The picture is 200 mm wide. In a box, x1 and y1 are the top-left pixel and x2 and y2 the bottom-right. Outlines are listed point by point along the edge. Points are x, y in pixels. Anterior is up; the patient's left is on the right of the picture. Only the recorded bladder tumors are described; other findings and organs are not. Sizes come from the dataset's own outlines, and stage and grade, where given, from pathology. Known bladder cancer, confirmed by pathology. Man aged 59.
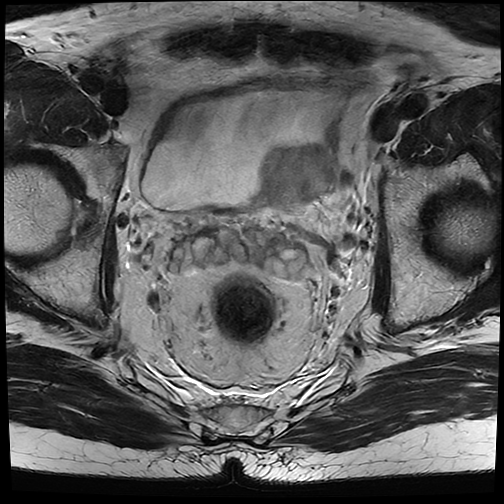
MRI of the pelvis, axial T2-weighted image.
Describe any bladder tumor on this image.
A tumor is seen to the patient's left of the midline; it measures 4.2 x 2.7 cm on this slice.
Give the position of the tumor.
Outline 313,142 323,144 335,154 335,186 293,203 268,202 247,209 249,199 260,189 263,156 278,147.
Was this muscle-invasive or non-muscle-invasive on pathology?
Pathology recorded a high-grade, muscle-invasive tumor (pT3).